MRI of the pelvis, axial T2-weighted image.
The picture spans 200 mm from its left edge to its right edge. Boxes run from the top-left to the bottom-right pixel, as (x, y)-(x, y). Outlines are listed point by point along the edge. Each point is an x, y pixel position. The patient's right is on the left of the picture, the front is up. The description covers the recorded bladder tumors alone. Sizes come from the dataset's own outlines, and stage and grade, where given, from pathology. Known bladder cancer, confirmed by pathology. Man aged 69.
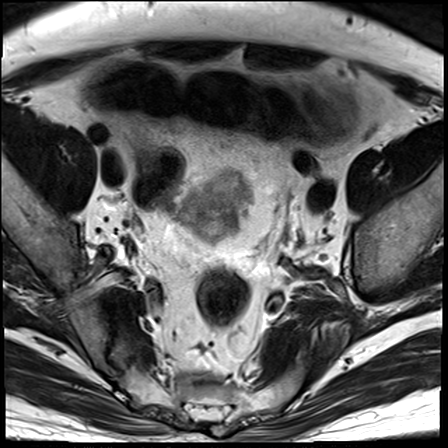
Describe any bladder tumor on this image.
There is a mass, 4.1 x 3.4 cm on this image. This slice lies above its largest section.
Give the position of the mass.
Box (167, 168)-(257, 245).